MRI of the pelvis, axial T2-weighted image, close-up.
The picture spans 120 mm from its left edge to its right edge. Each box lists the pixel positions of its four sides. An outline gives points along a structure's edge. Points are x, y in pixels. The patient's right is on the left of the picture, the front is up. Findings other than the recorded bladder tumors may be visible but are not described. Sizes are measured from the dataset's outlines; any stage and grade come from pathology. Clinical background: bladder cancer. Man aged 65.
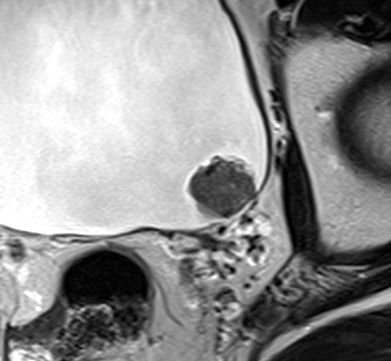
There is a bladder tumor to the patient's left of the midline, 22 x 20 mm on this image.
[{"name": "bladder tumor", "at": "outline (213, 156) (239, 156) (254, 178) (254, 193) (219, 217) (203, 215) (186, 190) (188, 178)"}]
Pathology result: pT1, invading subepithelial connective tissue; high grade.